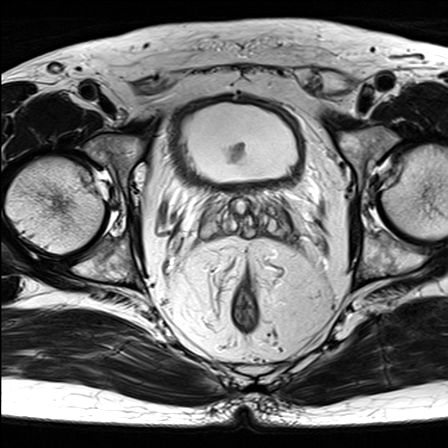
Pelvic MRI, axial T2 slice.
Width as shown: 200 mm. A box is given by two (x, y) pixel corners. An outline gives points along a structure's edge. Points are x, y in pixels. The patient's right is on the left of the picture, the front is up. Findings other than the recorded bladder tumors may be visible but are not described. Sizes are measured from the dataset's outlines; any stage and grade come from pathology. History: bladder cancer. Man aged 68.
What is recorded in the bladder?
A mass is seen; it measures 1.3 x 1.1 cm on this slice.
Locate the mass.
Box (221, 141)-(245, 164).
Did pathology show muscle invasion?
Pathology result: pTa, non-invasive papillary carcinoma; high grade.